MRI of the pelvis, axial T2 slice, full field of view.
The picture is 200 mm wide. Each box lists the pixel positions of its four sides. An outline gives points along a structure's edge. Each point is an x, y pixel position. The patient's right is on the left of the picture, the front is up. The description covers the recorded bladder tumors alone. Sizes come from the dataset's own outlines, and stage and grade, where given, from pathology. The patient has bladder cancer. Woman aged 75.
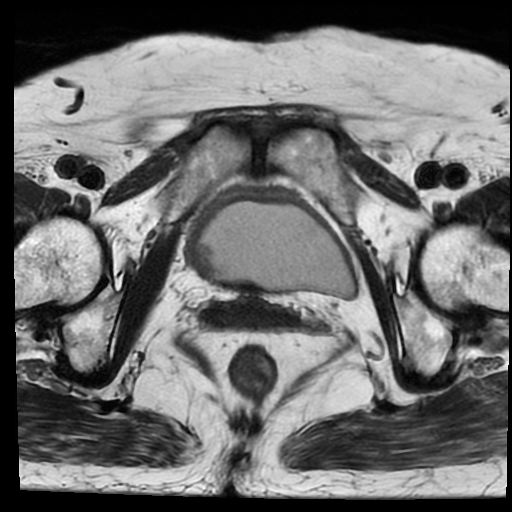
A bladder tumor is seen to the patient's right of the midline; it measures 16 x 9 mm on this slice. It is larger on other slices.
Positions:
- Bladder tumor: outline (198, 241) (211, 248) (212, 258) (218, 274) (205, 274) (196, 265) (192, 258) (192, 252) (195, 243)